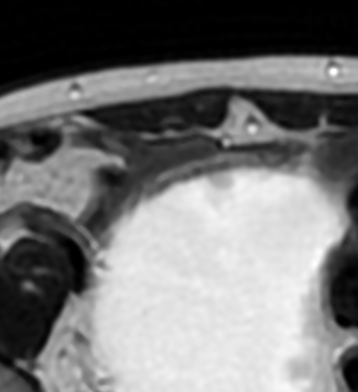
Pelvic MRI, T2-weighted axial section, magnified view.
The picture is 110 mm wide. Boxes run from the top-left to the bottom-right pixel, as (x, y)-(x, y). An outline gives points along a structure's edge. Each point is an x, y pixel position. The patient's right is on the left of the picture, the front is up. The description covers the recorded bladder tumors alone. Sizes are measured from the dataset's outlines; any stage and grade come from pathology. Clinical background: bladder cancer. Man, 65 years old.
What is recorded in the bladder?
A tumor measures 9 x 6 mm in this plane. It is larger on other slices.
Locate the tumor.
Box (207, 169)-(234, 186).